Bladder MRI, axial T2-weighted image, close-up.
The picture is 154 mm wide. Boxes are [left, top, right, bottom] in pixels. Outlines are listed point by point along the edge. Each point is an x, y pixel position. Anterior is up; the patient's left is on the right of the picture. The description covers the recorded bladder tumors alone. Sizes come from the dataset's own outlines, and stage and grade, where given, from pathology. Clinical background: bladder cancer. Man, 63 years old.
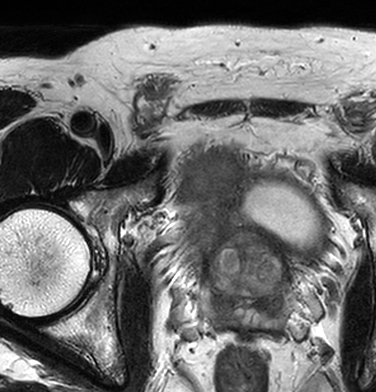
Structures:
- Bladder mass: box [179, 145, 256, 253]
A bladder mass measures 47 x 30 mm in this plane.
Recorded pathology: muscle-invasive, T3.